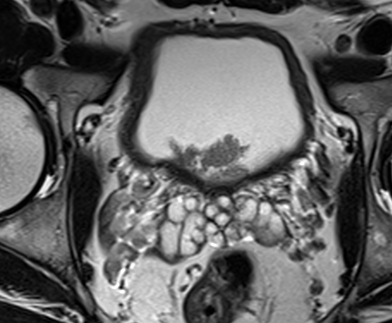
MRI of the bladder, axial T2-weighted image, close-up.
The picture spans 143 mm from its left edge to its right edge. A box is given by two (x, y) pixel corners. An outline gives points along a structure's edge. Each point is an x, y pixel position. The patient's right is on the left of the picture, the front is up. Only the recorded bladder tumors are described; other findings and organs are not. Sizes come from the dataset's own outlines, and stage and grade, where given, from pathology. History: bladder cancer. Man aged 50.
Findings: A bladder tumor is seen; it measures 32 x 21 mm on this slice.
Structures:
- Bladder tumor: outline (225, 134) (249, 143) (246, 157) (234, 160) (249, 169) (242, 181) (213, 184) (206, 177) (213, 176) (217, 167) (210, 165) (205, 174) (194, 174) (169, 158) (170, 138) (184, 148) (193, 141) (205, 150) (208, 143)
Pathology: non-muscle-invasive bladder cancer, pTa, low grade.